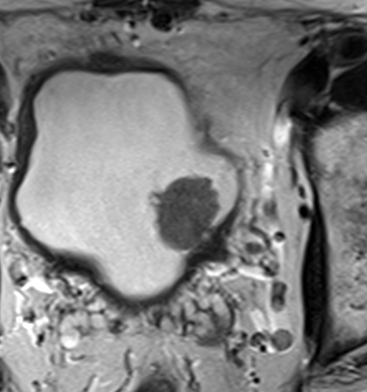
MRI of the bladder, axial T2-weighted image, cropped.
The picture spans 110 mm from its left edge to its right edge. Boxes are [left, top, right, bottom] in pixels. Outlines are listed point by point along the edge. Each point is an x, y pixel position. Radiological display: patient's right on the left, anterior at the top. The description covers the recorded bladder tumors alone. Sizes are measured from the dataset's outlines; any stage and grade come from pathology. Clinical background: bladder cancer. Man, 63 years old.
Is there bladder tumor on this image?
There is a bladder tumor, 26 x 22 mm on this image.
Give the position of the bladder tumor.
Box [148, 175, 218, 252].
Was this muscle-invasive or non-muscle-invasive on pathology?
On pathology this was non-muscle-invasive (T1, invading subepithelial connective tissue) and high grade.